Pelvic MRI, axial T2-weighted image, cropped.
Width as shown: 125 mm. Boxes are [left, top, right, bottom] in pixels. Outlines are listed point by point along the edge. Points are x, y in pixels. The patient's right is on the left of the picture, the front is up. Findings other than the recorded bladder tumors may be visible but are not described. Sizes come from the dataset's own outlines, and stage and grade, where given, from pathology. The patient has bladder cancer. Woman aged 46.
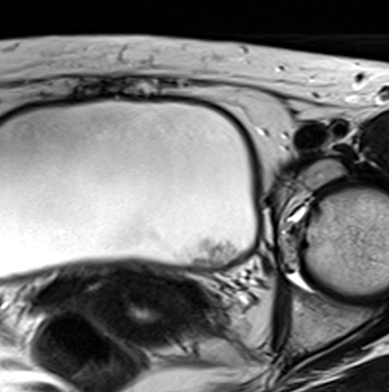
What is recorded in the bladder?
There is a bladder tumor to the patient's left of the midline, 16 x 11 mm on this image. Its largest section is on another slice.
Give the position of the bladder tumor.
Outline 200,239 230,239 235,245 233,259 224,265 191,263 191,259 204,257 202,253 197,253 197,245.